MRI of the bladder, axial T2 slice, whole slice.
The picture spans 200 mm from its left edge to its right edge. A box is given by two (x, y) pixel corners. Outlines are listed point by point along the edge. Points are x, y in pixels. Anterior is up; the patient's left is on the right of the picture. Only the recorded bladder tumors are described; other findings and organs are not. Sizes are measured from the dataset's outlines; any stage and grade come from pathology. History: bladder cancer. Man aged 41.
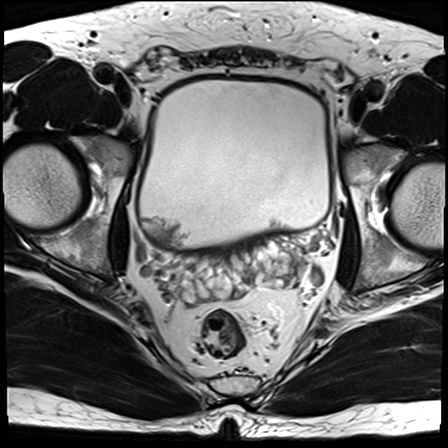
Two tumor areas are recorded; sizes are in this plane. Area 1: 2.4 x 1.3 cm on the patient's right. Area 2: 1.3 x 0.7 cm on the patient's left.
Tumor area 1 is seen at outline (146, 214) (158, 214) (170, 223) (179, 221) (181, 228) (184, 231) (189, 231) (189, 237) (182, 240) (182, 247) (165, 245) (157, 234) (151, 235) (147, 230) (142, 219) (142, 216).
Tumor area 2 is seen at box (269, 216)-(294, 230).
Each is recorded as non-muscle-invasive (pTa), low grade.